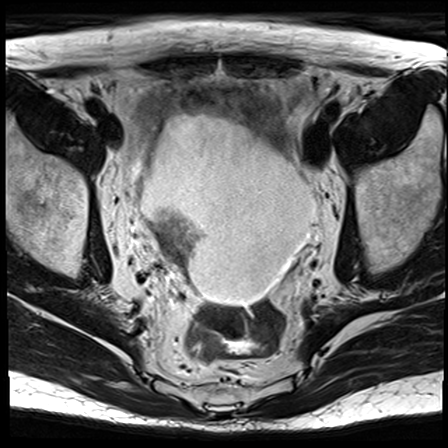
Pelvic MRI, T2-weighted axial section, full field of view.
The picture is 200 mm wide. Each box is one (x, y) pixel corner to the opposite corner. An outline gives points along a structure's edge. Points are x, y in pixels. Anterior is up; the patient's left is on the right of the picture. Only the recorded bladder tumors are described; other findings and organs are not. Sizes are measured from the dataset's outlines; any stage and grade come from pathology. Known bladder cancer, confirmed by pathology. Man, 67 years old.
Findings: There is a bladder tumor on the patient's right, 3.2 x 2.2 cm on this image. It is larger on other slices.
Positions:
- Bladder tumor: box (147, 204) to (206, 268)